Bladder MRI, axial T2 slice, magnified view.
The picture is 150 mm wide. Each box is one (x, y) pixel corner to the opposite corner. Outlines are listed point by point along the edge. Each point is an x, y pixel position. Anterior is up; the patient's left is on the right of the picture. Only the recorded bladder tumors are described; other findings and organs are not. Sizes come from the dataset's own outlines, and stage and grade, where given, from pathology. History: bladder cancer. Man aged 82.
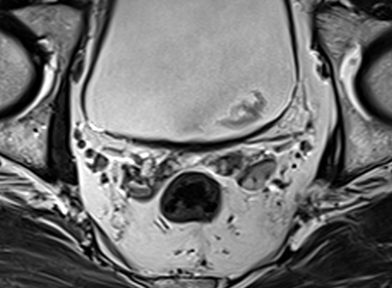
Findings: A mass is seen; it measures 2.2 x 1.3 cm on this slice.
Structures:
- Mass: outline 251,88 257,88 266,101 261,110 261,117 235,131 215,124 218,119 223,119 230,112 230,107 233,103 239,103 245,98 251,103 256,98
Pathology recorded a low-grade, non-muscle-invasive tumor (pTa).